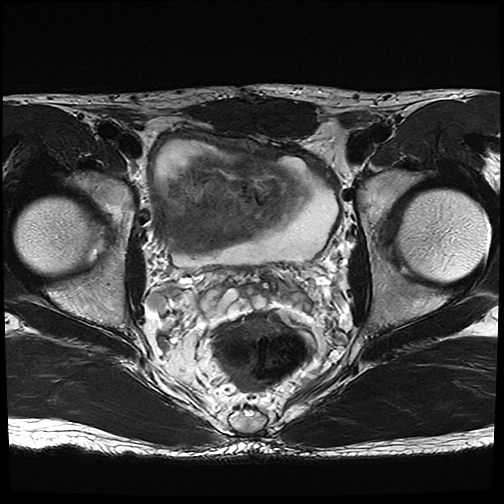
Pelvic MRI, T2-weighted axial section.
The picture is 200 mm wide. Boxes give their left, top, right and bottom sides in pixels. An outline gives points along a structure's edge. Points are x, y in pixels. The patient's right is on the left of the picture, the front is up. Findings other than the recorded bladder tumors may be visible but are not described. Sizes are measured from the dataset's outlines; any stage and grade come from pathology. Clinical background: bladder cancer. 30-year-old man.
A bladder tumor on the patient's right measures 34 x 28 mm in this plane.
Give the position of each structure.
The bladder tumor lies at outline (210, 178) (219, 179) (245, 202) (248, 225) (236, 242) (214, 251) (185, 254) (170, 241) (171, 230) (184, 204).
Pathology result: pT3, invading perivesical tissue; high grade.